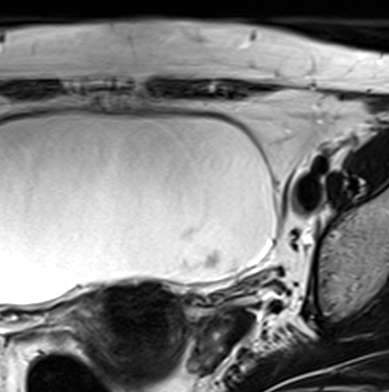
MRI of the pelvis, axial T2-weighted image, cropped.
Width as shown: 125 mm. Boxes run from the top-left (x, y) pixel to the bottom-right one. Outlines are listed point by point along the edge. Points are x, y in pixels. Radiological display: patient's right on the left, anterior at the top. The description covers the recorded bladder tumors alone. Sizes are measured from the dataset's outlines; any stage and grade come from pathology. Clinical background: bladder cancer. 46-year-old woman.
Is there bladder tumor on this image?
Three tumor areas are recorded; sizes are in this plane. Area 1: 9 x 5 mm on the patient's left, larger on other slices. Area 2: 6 x 5 mm to the patient's left of the midline. Area 3: 6 x 4 mm on the patient's left.
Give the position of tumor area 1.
Box (204, 247) to (218, 271).
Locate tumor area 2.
Box (179, 258) to (195, 269).
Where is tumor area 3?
Box (181, 229) to (193, 240).